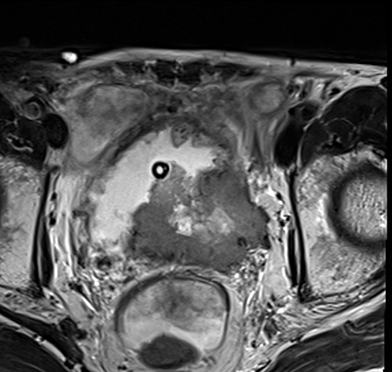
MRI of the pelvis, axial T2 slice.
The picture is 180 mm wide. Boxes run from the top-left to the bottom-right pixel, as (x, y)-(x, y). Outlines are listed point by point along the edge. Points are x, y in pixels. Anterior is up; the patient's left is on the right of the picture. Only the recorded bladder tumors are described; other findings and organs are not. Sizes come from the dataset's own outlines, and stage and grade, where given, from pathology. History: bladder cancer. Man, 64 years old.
Findings: A bladder mass is seen; it measures 79 x 71 mm on this slice.
Structures:
- Bladder mass: outline (195, 112) (224, 121) (233, 131) (250, 198) (270, 218) (266, 221) (269, 248) (248, 252) (232, 280) (194, 265) (141, 267) (120, 250) (131, 207) (145, 196) (151, 179) (169, 172) (172, 160) (191, 175) (213, 165) (214, 151) (172, 145) (171, 130) (176, 121)
Recorded pathology: muscle-invasive, T4.